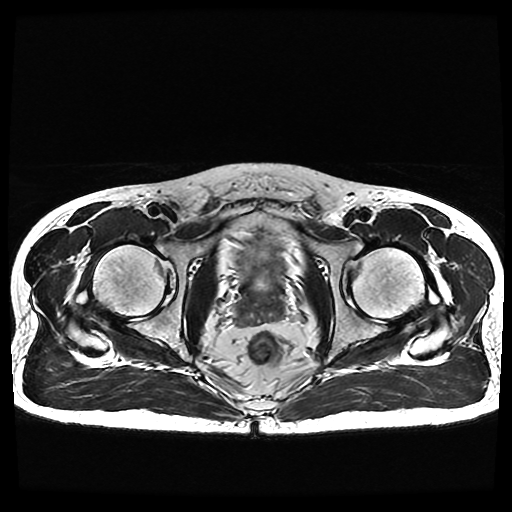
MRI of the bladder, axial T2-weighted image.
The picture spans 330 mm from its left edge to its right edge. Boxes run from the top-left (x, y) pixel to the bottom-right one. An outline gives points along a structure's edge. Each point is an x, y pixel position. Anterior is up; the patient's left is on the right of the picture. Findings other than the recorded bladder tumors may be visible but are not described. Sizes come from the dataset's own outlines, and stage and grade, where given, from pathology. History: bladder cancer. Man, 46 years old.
Findings: There is a tumor, 2.7 x 1.6 cm on this image.
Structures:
- Tumor: outline 266,248 276,251 285,262 285,269 278,275 276,280 278,286 275,287 271,282 271,275 260,264 260,250
Pathology recorded a high-grade, muscle-invasive tumor (pT4).